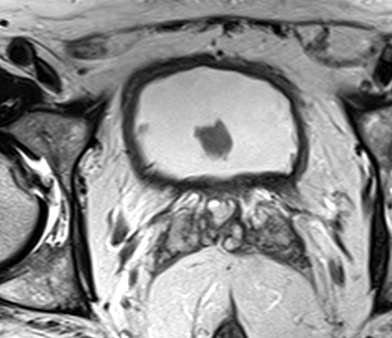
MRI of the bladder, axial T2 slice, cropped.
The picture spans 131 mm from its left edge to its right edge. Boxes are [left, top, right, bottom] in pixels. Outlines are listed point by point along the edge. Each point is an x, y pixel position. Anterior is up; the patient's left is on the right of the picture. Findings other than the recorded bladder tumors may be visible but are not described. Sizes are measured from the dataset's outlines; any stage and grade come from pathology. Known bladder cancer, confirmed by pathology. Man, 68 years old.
Findings: There are two recorded tumor areas on this image, sized in this plane. Area 1: 1.7 x 1.4 cm. Area 2: 5 x 4 mm to the patient's right of the midline.
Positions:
- Tumor area 1: box [192, 116, 234, 160]
- Tumor area 2: box [138, 123, 149, 132]
Pathology result: pTa, non-invasive papillary carcinoma; high grade.